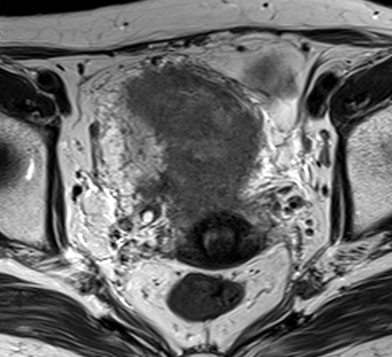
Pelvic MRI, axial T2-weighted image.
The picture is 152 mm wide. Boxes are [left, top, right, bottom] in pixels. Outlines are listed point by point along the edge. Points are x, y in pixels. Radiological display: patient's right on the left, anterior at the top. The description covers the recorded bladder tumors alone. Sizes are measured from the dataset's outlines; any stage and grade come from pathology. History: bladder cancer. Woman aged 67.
A tumor measures 74 x 65 mm in this plane.
[{"name": "tumor", "at": "box [117, 58, 267, 224]"}]
Recorded pathology: muscle-invasive, T4.